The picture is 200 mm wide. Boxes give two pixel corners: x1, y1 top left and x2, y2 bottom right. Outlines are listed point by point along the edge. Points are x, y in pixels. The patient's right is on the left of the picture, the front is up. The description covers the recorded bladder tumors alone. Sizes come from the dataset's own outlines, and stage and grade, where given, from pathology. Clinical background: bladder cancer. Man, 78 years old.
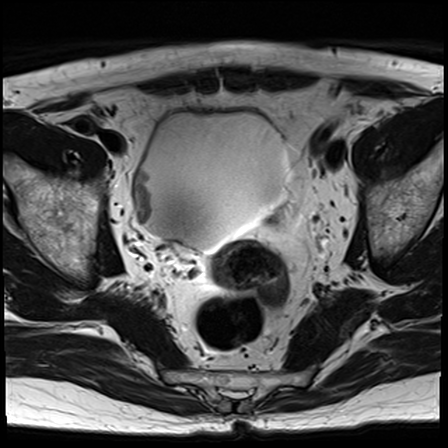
Pelvic MRI, axial T2-weighted image.
A mass is seen on the patient's right; it measures 2.6 x 0.8 cm on this slice.
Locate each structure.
The mass lies at box x1=136 y1=167 x2=152 y2=224.
Pathology: non-muscle-invasive bladder cancer, pT1, high grade.